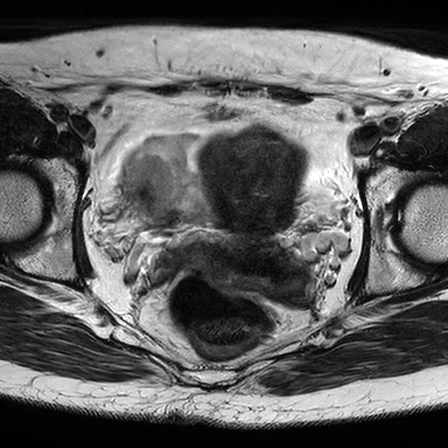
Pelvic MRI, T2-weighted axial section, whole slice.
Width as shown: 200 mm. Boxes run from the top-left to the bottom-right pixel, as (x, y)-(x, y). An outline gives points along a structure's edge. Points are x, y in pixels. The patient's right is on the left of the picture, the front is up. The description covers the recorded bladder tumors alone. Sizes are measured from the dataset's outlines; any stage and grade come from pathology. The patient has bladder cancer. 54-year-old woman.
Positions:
- Bladder mass: outline (153, 154) (165, 160) (177, 184) (175, 196) (180, 203) (174, 216) (165, 221) (135, 215) (118, 188) (124, 161)
A bladder mass is seen to the patient's right of the midline; it measures 34 x 27 mm on this slice.
Recorded pathology: muscle-invasive, T2.